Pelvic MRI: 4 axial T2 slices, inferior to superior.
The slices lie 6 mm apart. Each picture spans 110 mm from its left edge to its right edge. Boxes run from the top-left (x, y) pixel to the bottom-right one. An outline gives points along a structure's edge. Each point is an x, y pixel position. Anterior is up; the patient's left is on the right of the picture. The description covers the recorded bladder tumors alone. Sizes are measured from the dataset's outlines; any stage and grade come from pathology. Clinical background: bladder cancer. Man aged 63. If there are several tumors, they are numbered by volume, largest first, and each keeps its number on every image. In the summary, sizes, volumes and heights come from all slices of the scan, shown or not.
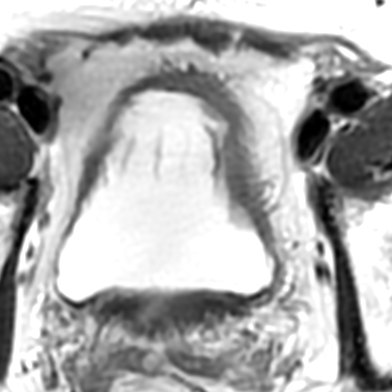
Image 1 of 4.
This image lies below the recorded tumor.
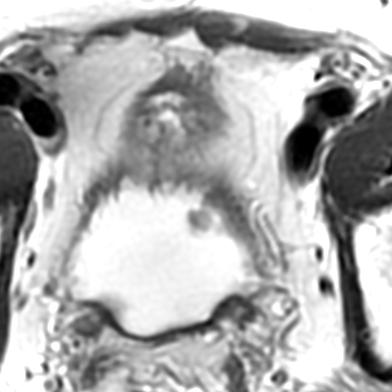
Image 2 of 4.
A bladder tumor is seen; it measures 9 x 7 mm on this slice. Position: bladder tumor box (185, 208) to (212, 232).
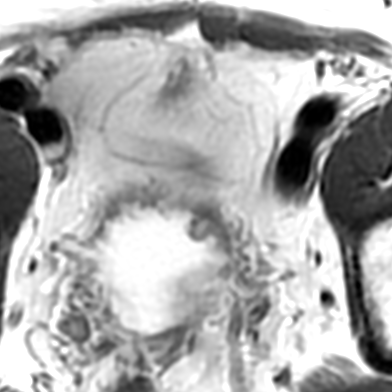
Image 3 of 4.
A bladder tumor measures 8 x 8 mm in this plane. Position: bladder tumor box (185, 218) to (212, 242).
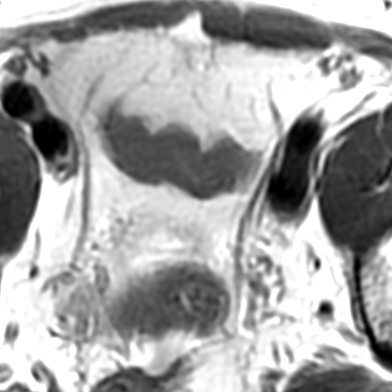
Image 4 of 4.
The slice passes just above the recorded tumor.
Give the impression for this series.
- A single bladder tumor is recorded.
- The tumor: 8 x 8 x 12 mm; largest cross-section at or near image 3.
- Recorded pathology: non-muscle-invasive, Ta.